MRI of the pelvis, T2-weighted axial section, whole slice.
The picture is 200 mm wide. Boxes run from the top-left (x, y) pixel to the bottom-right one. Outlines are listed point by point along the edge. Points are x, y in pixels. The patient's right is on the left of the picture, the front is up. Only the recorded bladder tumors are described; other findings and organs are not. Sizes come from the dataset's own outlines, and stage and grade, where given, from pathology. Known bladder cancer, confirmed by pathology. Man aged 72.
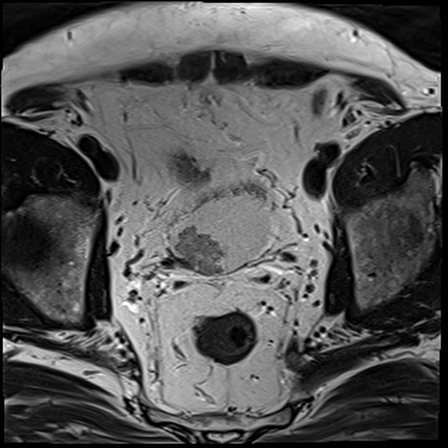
Findings: A tumor measures 2.6 x 1.8 cm in this plane.
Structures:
- Tumor: box (174, 224) to (224, 275)
Pathology result: pTa, non-invasive papillary carcinoma; high grade.